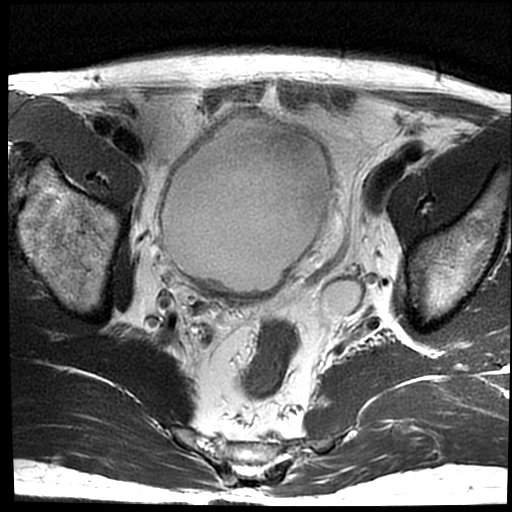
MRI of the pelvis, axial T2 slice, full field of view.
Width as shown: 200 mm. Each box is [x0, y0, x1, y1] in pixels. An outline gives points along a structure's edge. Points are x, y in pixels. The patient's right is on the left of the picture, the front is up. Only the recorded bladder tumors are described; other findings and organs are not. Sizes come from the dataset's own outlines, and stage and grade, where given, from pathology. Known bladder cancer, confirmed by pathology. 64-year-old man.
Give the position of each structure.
The tumor occupies box [192, 277, 232, 291].
A tumor to the patient's right of the midline measures 1.7 x 0.5 cm in this plane. Its largest section is on another slice.